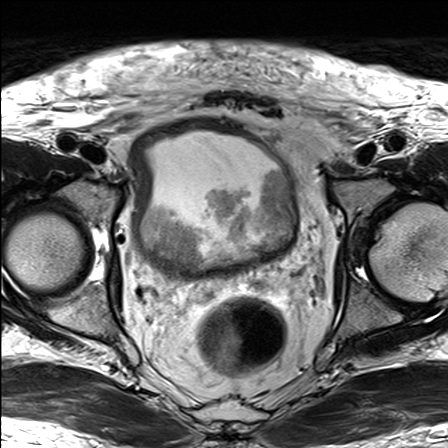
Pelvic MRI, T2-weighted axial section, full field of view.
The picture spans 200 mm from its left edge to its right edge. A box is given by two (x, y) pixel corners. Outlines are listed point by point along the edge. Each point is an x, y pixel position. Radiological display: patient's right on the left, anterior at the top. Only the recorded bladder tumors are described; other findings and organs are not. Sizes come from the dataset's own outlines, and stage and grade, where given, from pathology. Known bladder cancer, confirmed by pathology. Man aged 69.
There is a tumor, 71 x 42 mm on this image.
Tumor: outline (270, 168) (282, 168) (291, 195) (291, 234) (277, 245) (240, 261) (191, 268) (158, 261) (140, 240) (143, 212) (151, 205) (170, 205) (179, 220) (210, 231) (199, 249) (210, 251) (226, 233) (213, 214) (200, 213) (206, 191) (247, 186) (251, 196) (242, 202) (254, 210).
Pathology recorded a low-grade, non-muscle-invasive tumor (pTa).